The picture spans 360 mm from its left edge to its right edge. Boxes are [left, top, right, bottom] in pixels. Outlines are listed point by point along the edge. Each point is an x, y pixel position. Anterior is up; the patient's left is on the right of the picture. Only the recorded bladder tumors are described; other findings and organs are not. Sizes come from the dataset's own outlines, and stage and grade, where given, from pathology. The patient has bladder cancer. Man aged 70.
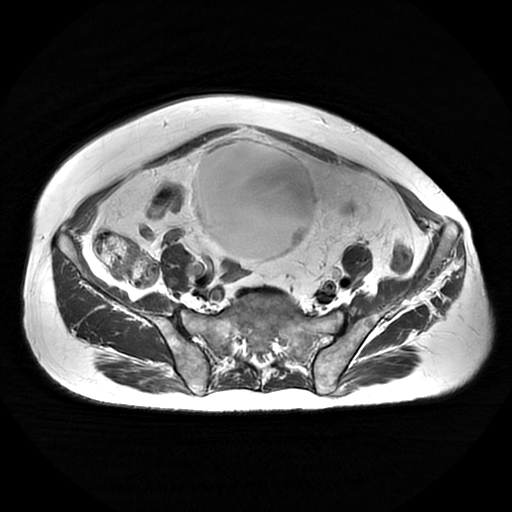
Bladder MRI, T2-weighted axial section, whole slice.
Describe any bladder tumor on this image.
There is a bladder tumor on the patient's left, 21 x 10 mm on this image. Its largest section is on another slice.
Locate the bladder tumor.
Outline 298,227 302,227 306,229 307,234 299,245 295,246 291,249 286,250 291,243 293,235.